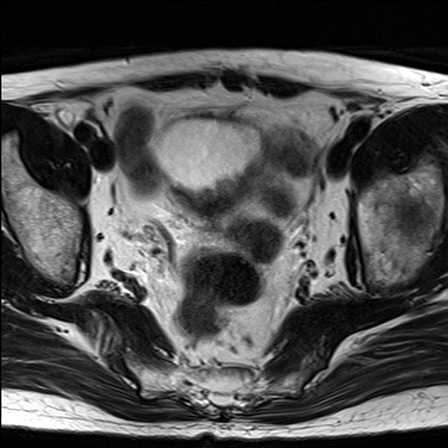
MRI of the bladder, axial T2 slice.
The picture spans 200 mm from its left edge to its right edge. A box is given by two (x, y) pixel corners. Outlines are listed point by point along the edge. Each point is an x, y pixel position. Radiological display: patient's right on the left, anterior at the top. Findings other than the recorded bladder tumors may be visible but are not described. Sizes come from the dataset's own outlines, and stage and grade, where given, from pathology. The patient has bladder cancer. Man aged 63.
Findings: A bladder mass is seen; it measures 51 x 27 mm on this slice.
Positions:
- Bladder mass: outline (255, 151) (280, 167) (280, 171) (272, 177) (256, 196) (248, 195) (240, 205) (220, 219) (205, 220) (179, 205) (170, 192) (170, 185) (174, 185) (177, 181) (196, 191) (205, 185) (213, 188) (216, 178) (221, 172) (230, 175) (233, 179) (234, 172) (237, 170) (240, 172)
Pathology recorded a high-grade, muscle-invasive tumor (pT2).